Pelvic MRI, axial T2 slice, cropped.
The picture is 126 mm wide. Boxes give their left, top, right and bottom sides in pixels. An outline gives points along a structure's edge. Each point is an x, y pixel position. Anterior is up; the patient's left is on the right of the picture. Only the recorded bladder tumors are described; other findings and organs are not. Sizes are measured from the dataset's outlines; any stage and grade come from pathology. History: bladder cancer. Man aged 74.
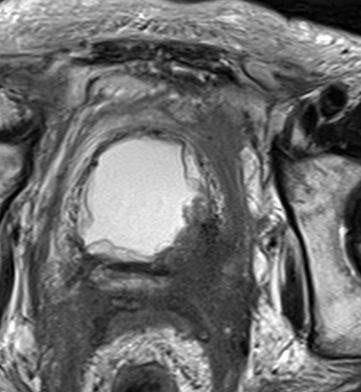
A bladder mass measures 2.9 x 1.6 cm in this plane.
Bladder mass: outline (191, 198) (200, 198) (208, 208) (207, 252) (200, 259) (192, 259) (174, 269) (155, 266) (155, 253) (182, 225) (185, 203).
Pathology recorded a high-grade, muscle-invasive tumor (pT4).